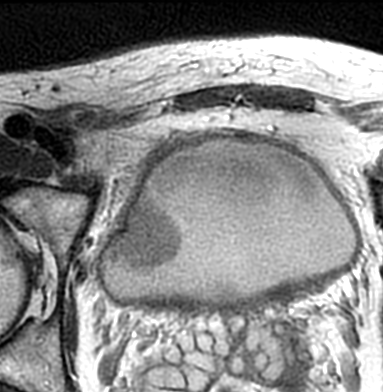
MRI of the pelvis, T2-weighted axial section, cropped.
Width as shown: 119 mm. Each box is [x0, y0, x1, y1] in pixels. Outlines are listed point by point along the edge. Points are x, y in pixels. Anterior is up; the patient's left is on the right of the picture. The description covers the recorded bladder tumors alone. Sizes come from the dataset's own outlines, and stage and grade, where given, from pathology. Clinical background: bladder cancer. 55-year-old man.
There is a bladder mass on the patient's right, 2.8 x 2.4 cm on this image.
Bladder mass: outline 143,184 171,212 177,226 178,245 174,255 148,270 134,272 110,253 103,252 127,217 134,191.
On pathology this was non-muscle-invasive (Ta, non-invasive papillary carcinoma) and high grade.